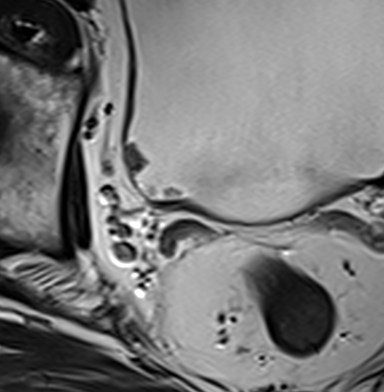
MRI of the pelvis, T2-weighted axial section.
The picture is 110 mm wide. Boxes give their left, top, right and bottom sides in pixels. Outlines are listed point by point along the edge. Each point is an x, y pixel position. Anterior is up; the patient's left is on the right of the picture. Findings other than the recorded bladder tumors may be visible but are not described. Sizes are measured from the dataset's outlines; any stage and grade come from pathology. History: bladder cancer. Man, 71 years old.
Findings: There are three recorded tumor areas on this image, sized in this plane. Area 1: 10 x 6 mm on the patient's right. Area 2: 7 x 4 mm on the patient's right. Area 3: 4 x 4 mm on the patient's right.
On this image:
- Tumor area 1: box left=127, top=139, right=148, bottom=172
- Tumor area 2: box left=161, top=187, right=184, bottom=198
- Tumor area 3: box left=149, top=183, right=158, bottom=196
Pathology, the same for each: non-muscle-invasive, pTa, high grade.